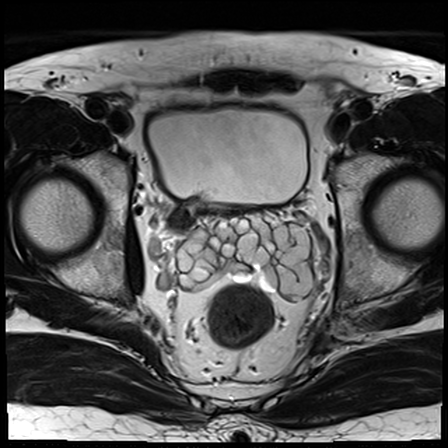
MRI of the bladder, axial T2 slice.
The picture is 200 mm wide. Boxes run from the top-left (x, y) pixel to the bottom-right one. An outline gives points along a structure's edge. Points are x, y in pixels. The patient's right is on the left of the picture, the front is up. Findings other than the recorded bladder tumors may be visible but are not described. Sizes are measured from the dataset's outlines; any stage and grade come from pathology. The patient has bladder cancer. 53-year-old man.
A bladder mass is seen; it measures 1.2 x 0.9 cm on this slice.
The bladder mass lies at box (190, 182) to (216, 201).
Pathology: muscle-invasive bladder cancer, pT2, high grade.